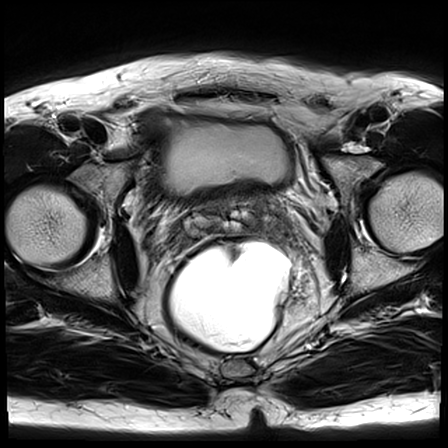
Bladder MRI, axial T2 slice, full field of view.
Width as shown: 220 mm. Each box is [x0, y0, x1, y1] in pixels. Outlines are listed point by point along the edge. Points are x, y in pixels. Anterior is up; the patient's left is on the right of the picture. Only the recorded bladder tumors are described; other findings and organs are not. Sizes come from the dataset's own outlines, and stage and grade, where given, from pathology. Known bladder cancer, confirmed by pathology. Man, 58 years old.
A tumor measures 4 x 3 mm in this plane. It is larger on other slices.
The tumor is seen at box [231, 168, 236, 174].